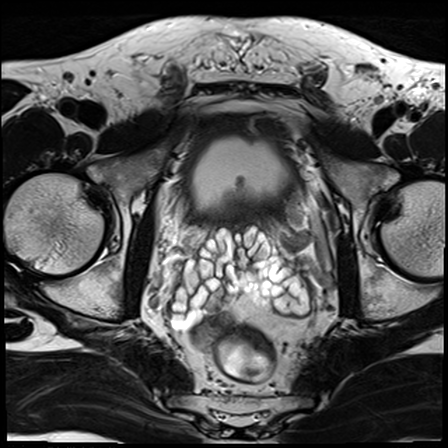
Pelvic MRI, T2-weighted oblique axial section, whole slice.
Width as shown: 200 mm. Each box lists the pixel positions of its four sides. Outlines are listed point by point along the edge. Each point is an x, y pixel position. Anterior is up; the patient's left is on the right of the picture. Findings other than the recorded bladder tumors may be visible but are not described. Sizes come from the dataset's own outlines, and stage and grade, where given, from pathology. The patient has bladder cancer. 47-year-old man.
Findings: A bladder mass is seen; it measures 7 x 6 mm on this slice. Its largest section is on another slice.
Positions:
- Bladder mass: box left=235, top=175, right=245, bottom=188